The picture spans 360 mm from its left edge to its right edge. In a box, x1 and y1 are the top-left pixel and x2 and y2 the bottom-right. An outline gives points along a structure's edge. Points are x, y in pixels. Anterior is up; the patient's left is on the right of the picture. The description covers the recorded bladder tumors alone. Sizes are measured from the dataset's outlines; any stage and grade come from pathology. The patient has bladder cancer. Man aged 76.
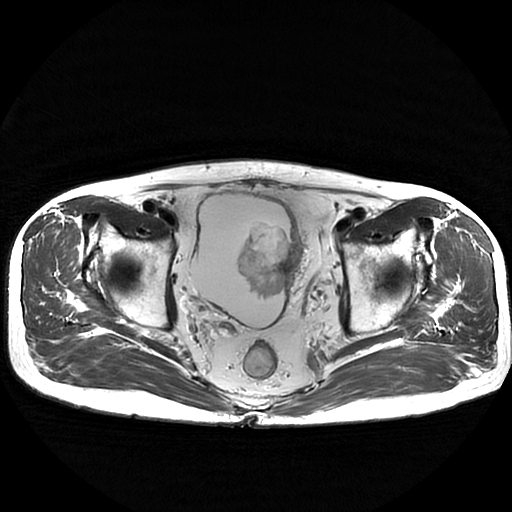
Pelvic MRI, axial T2-weighted image, full field of view.
Findings: There is a tumor, 5.5 x 4.6 cm on this image.
Structures:
- Tumor: outline 255,221 265,223 271,228 280,226 287,240 297,248 301,255 292,272 293,283 290,288 286,291 283,285 265,298 263,293 258,298 255,291 250,291 247,278 239,272 238,268 239,255 249,237 250,227
Pathology recorded a high-grade, muscle-invasive tumor (pT2).